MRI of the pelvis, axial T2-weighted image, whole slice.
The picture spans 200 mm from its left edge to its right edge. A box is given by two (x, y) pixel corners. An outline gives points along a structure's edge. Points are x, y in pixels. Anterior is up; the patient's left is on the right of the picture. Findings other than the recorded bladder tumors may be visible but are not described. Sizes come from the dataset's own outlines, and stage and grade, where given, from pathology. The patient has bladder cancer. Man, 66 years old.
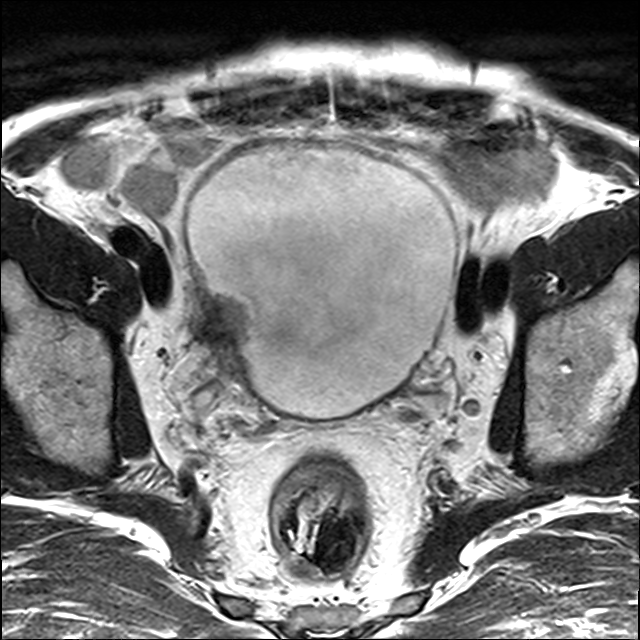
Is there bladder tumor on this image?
A tumor is seen on the patient's right; it measures 42 x 19 mm on this slice.
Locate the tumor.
Box (186, 257)-(250, 378).
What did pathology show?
Pathology: muscle-invasive bladder cancer, pT3, high grade.